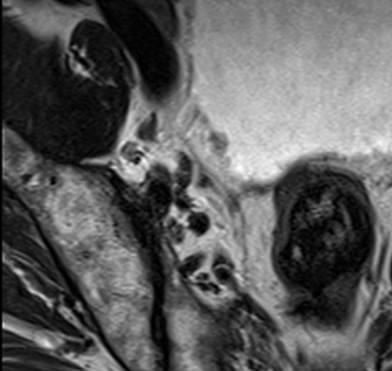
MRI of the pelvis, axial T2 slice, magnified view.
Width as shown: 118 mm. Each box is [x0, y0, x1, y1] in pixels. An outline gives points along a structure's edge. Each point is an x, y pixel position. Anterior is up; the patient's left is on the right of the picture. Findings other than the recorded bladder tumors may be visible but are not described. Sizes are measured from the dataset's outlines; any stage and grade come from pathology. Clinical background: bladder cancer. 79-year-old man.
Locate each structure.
Bladder mass: box [210, 131, 228, 155].
A bladder mass to the patient's right of the midline measures 8 x 5 mm in this plane. Its largest section is on another slice.